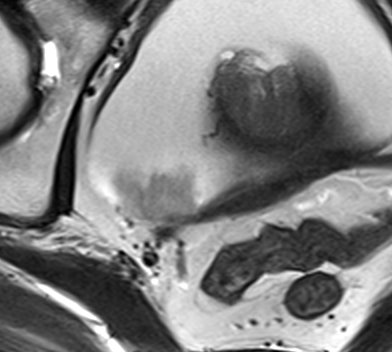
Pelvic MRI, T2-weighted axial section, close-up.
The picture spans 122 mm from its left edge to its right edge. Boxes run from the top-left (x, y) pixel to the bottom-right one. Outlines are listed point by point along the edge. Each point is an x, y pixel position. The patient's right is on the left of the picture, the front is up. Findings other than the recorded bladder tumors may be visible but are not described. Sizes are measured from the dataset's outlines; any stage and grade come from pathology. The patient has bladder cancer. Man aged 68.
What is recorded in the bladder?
A bladder mass to the patient's right of the midline measures 28 x 19 mm in this plane.
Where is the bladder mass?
Box (110, 166) to (197, 221).
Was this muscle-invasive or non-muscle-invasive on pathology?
Pathology result: pTa, non-invasive papillary carcinoma; low grade.